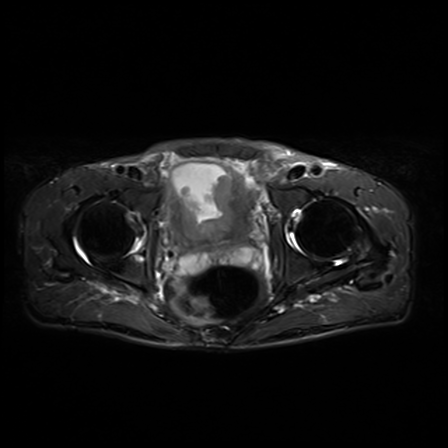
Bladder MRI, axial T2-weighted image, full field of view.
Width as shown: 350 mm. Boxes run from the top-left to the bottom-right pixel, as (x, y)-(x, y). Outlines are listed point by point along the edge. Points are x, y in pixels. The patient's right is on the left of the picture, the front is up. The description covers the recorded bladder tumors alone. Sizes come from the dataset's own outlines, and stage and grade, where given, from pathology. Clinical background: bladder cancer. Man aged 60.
Findings: A tumor measures 7.8 x 6.5 cm in this plane.
Structures:
- Tumor: box (168, 168)-(257, 250)
Recorded pathology: muscle-invasive, T4.